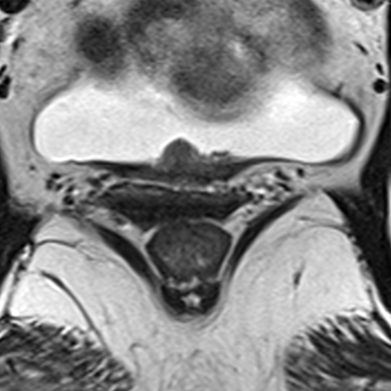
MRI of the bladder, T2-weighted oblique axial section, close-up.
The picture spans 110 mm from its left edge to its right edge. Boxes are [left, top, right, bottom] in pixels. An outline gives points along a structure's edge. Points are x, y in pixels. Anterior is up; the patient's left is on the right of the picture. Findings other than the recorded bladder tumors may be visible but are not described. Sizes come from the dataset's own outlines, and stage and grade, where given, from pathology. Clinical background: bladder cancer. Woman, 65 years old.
The tumor is seen at outline 177,136 188,139 203,154 210,154 219,148 232,150 232,159 223,159 206,168 163,165 157,157 165,143.
A tumor is seen; it measures 2.2 x 1.0 cm on this slice.
Pathology recorded a high-grade, non-muscle-invasive tumor (pT1).